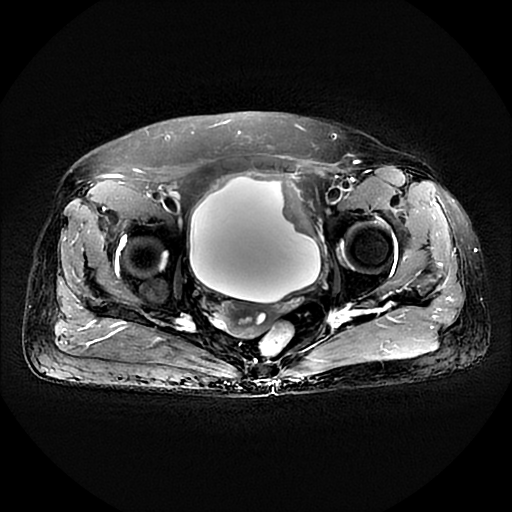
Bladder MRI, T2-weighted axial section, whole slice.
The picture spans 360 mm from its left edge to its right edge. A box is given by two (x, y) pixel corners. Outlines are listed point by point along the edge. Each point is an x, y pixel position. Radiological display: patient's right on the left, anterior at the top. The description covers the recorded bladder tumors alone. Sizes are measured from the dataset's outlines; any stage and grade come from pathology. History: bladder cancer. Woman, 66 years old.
Findings: There is a bladder tumor to the patient's left of the midline, 48 x 20 mm on this image.
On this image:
- Bladder tumor: outline (283, 181) (290, 181) (298, 187) (298, 196) (318, 239) (308, 233) (292, 231) (292, 225) (281, 214) (280, 207) (285, 204) (280, 189)
Recorded pathology: muscle-invasive, T2.